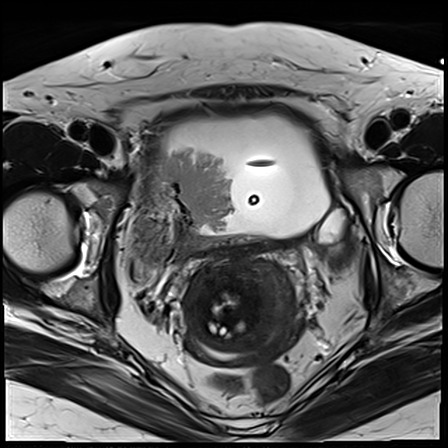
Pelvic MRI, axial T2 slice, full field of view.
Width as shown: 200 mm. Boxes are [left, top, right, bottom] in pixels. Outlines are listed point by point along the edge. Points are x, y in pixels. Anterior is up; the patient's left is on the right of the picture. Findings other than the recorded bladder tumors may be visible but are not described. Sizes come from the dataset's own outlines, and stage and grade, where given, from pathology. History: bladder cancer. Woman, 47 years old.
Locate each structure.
Tumor area 1 lies at outline 174,147 203,149 224,161 221,167 233,178 235,212 224,219 226,231 214,233 210,227 182,247 172,247 160,265 150,265 140,254 147,186 158,171 163,151.
Tumor area 2 is seen at outline 343,220 346,220 346,230 343,238 347,240 347,245 342,256 335,256 328,254 324,249 324,245 322,244 318,245 318,242 322,242 328,234 333,233 342,224.
There are two recorded tumor areas on this image, sized in this plane. Area 1: 5.8 x 4.5 cm on the patient's right. Area 2: 1.8 x 1.4 cm on the patient's left.
Pathology recorded a low-grade, non-muscle-invasive tumor (pTa).